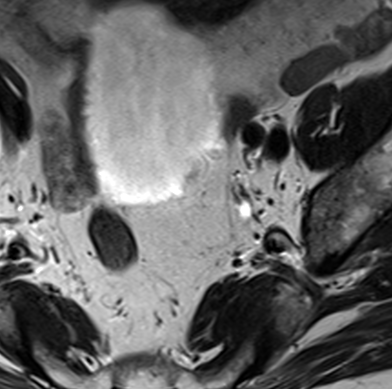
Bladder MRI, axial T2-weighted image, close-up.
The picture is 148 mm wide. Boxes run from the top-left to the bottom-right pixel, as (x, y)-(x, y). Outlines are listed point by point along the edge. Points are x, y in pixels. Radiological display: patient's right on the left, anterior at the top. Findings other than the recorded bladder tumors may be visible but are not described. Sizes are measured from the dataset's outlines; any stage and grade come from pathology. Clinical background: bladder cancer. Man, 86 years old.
A bladder tumor is seen on the patient's left; it measures 2.0 x 0.6 cm on this slice. This slice lies above its largest section.
The bladder tumor occupies outline (206, 150) (215, 150) (195, 170) (199, 171) (195, 177) (182, 188) (182, 175) (190, 160).